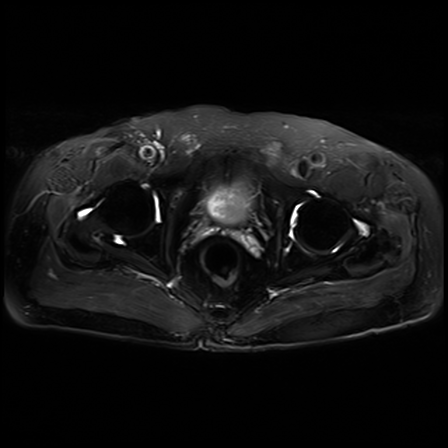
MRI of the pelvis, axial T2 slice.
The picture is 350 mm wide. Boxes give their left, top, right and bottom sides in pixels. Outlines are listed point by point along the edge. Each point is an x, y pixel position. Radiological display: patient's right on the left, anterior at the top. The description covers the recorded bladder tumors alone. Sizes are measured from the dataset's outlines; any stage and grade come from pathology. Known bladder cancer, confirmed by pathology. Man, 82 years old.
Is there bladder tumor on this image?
There is a mass, 4.0 x 3.0 cm on this image.
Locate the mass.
Box left=213, top=181, right=255, bottom=222.
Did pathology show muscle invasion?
Pathology recorded a high-grade, muscle-invasive tumor (pT2).